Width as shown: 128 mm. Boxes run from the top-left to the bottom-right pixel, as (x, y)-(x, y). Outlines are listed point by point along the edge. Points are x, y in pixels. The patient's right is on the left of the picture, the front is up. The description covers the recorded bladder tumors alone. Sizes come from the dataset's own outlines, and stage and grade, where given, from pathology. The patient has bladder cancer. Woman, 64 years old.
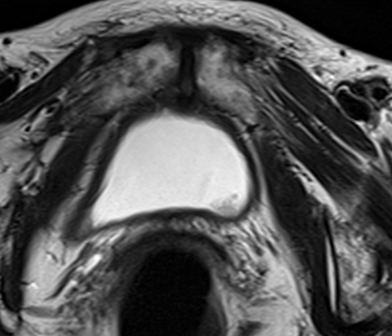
Pelvic MRI, T2-weighted axial section, close-up.
A bladder mass on the patient's left measures 10 x 8 mm in this plane. It is larger on other slices.
Bladder mass: box (208, 191)-(238, 213).